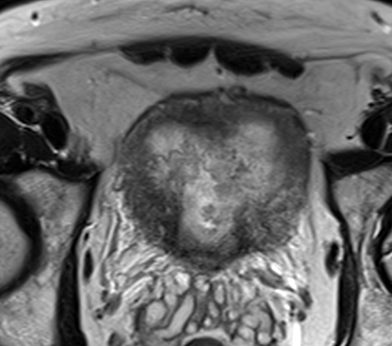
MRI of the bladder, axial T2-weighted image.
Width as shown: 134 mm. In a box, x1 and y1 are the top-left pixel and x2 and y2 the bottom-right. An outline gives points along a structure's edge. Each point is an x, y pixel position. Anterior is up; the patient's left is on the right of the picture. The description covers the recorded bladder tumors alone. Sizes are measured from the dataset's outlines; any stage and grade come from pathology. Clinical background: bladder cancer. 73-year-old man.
Mass: box x1=199 y1=202 x2=218 y2=223.
A mass is seen; it measures 8 x 7 mm on this slice. Its largest section is on another slice.